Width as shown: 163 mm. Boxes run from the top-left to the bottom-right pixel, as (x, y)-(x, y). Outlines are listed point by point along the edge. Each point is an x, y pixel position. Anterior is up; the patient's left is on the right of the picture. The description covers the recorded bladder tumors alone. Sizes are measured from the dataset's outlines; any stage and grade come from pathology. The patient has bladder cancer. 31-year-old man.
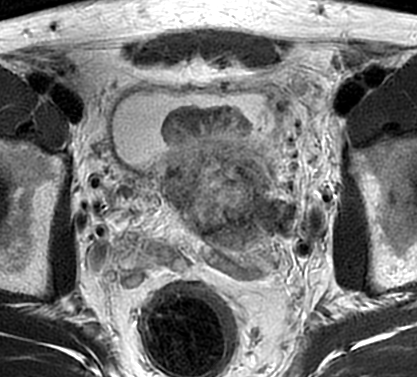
Bladder MRI, T2-weighted axial section.
A bladder mass measures 66 x 45 mm in this plane.
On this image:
- Bladder mass: outline (196, 104) (222, 104) (248, 116) (248, 135) (284, 200) (282, 230) (275, 240) (242, 250) (221, 246) (196, 229) (156, 178) (152, 163) (168, 154) (162, 116)
Pathology: muscle-invasive bladder cancer, pT4, high grade.